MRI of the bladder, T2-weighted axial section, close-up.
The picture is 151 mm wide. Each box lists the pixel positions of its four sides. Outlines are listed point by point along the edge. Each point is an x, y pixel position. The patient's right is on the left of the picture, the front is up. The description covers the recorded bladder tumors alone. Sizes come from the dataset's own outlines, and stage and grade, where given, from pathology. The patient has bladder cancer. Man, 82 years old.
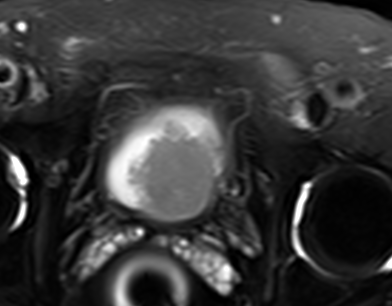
A mass measures 44 x 41 mm in this plane.
The mass occupies outline (163, 117) (205, 129) (225, 146) (222, 174) (202, 214) (160, 219) (140, 211) (126, 194) (129, 166).
Recorded pathology: muscle-invasive, T2.